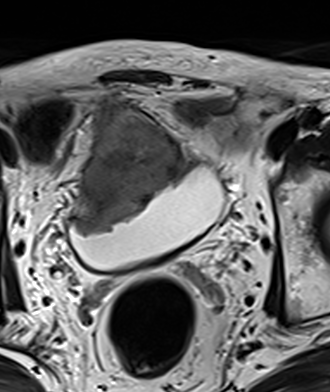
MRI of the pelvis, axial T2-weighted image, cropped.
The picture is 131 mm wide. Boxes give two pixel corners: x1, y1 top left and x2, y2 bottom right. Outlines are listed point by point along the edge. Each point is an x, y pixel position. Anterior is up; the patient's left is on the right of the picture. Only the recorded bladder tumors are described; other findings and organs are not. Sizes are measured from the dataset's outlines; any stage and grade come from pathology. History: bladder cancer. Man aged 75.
[{"name": "bladder mass", "at": "outline 104,99 128,104 171,135 190,156 192,170 149,201 132,223 78,235 69,214 87,170 97,104"}]
A bladder mass measures 57 x 44 mm in this plane.
Pathology result: pT3, invading perivesical tissue; high grade.